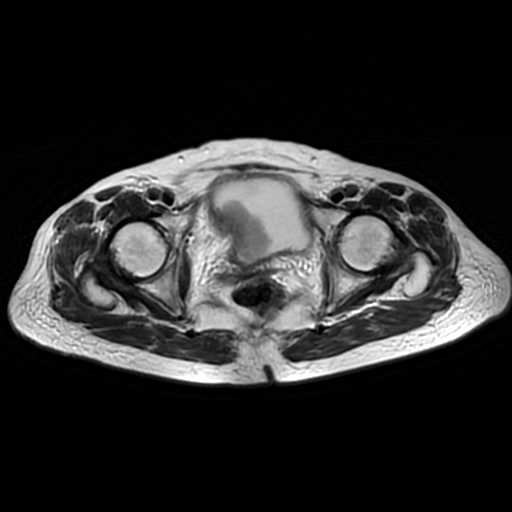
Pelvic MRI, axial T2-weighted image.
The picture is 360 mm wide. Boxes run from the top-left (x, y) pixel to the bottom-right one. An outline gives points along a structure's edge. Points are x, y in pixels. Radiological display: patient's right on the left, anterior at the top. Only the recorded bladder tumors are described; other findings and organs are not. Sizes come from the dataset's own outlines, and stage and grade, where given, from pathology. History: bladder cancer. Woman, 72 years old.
A bladder tumor is seen; it measures 49 x 39 mm on this slice.
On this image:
- Bladder tumor: box (208, 201) to (272, 265)
Recorded pathology: muscle-invasive, T2.